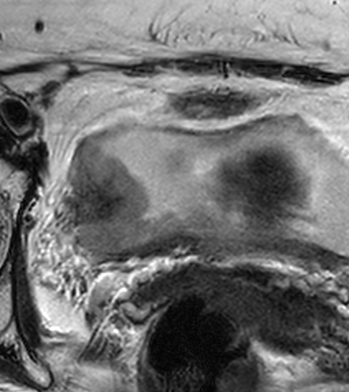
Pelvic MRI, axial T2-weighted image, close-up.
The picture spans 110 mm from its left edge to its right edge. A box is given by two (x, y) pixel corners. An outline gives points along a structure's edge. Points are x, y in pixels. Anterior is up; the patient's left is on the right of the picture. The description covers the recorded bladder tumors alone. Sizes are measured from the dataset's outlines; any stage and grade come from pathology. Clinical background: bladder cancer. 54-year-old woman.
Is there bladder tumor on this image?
A bladder tumor on the patient's right measures 40 x 30 mm in this plane.
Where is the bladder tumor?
Outline (88, 139) (111, 151) (126, 164) (146, 200) (141, 214) (144, 220) (172, 212) (177, 215) (177, 223) (141, 247) (134, 245) (123, 252) (100, 252) (85, 245) (80, 240) (83, 225) (108, 219) (119, 210) (119, 199) (114, 194) (96, 189) (75, 167) (73, 152).
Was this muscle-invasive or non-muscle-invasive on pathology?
On pathology this was muscle-invasive (T2, invading muscle) and high grade.